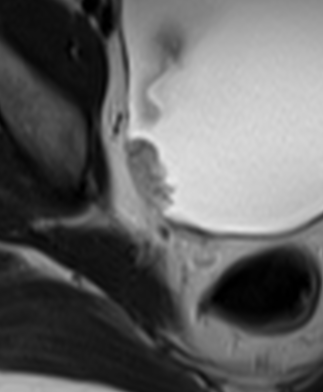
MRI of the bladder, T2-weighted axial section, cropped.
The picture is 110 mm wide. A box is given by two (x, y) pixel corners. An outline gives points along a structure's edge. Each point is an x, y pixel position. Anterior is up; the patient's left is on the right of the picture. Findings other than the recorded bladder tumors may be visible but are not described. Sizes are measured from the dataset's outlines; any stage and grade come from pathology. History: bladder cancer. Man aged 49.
There is a bladder mass on the patient's right, 29 x 13 mm on this image.
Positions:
- Bladder mass: outline (137, 134) (151, 137) (168, 164) (164, 181) (175, 188) (171, 192) (171, 205) (164, 212) (147, 198) (137, 181) (137, 168) (127, 151) (127, 141)
Pathology recorded a low-grade, non-muscle-invasive tumor (pTa).